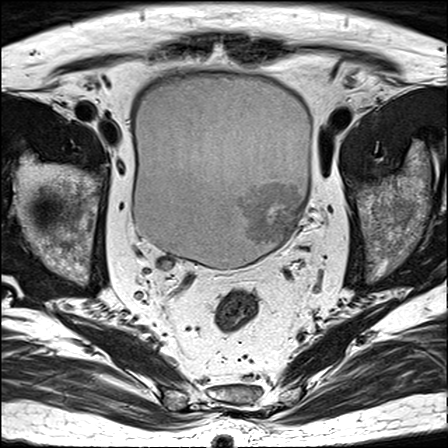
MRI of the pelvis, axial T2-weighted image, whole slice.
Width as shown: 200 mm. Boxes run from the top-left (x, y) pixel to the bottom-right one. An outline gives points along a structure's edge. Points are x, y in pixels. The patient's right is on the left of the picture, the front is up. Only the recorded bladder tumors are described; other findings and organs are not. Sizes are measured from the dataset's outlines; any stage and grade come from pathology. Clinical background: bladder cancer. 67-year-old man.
There is a tumor on the patient's left, 32 x 28 mm on this image.
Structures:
- Tumor: outline 265,182 293,184 301,195 291,226 276,241 248,237 248,224 235,202 248,186
Recorded pathology: non-muscle-invasive, Ta.